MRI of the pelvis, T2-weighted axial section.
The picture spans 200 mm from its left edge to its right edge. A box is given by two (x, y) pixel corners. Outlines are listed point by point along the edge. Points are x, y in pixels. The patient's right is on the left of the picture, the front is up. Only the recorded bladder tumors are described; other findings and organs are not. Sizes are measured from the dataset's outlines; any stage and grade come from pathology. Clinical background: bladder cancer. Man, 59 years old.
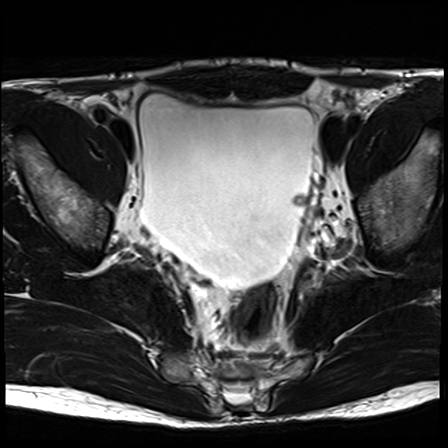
There is a tumor on the patient's left, 8 x 7 mm on this image. Its largest section is on another slice.
Tumor: box (291, 193)-(306, 206).